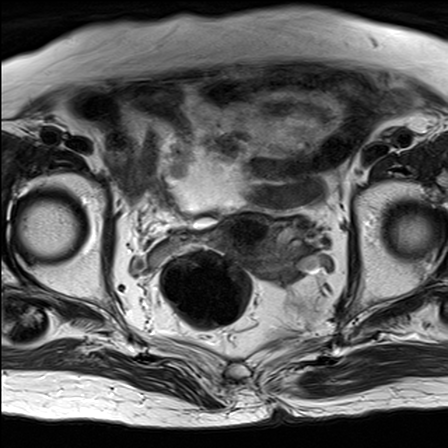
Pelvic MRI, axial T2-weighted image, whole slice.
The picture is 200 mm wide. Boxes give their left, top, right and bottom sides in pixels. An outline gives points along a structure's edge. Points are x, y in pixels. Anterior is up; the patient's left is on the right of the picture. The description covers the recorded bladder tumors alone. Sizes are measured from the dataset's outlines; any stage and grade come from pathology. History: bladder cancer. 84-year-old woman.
The mass is seen at box left=169, top=141, right=196, bottom=181.
A mass to the patient's right of the midline measures 18 x 13 mm in this plane. This slice lies above its largest section.